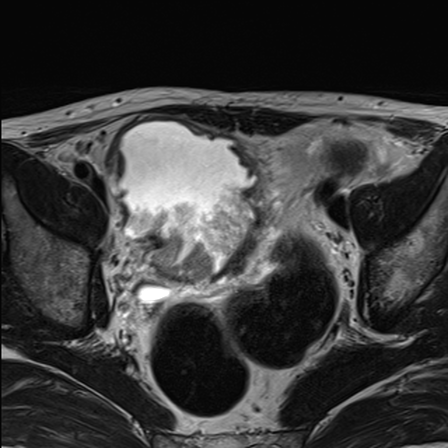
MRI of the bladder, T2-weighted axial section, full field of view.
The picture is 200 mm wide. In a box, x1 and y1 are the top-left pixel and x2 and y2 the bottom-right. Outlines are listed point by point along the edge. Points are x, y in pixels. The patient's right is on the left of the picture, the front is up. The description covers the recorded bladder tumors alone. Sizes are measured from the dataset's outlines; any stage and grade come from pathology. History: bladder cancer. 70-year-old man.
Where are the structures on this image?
Bladder tumor: outline 230,179 248,185 238,193 254,213 244,238 217,270 212,272 207,249 207,275 179,277 158,266 158,248 171,241 170,234 157,226 132,240 126,234 129,210 137,200 168,206 188,199 207,210 220,185.
A bladder tumor measures 5.9 x 4.3 cm in this plane.
On pathology this was non-muscle-invasive (Ta, non-invasive papillary carcinoma) and high grade.